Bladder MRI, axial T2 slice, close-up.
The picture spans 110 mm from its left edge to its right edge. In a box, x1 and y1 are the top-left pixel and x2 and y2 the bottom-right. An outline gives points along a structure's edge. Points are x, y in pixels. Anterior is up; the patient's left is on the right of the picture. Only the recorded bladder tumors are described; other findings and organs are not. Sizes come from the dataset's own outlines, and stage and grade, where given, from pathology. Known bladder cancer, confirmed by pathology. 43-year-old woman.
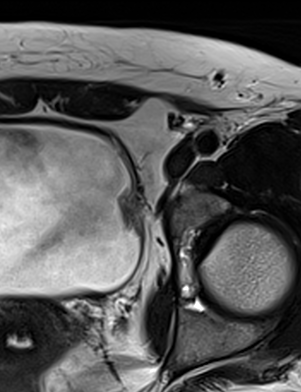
A mass to the patient's left of the midline measures 2.0 x 0.8 cm in this plane. Its largest section is on another slice.
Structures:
- Mass: box x1=117 y1=183 x2=141 y2=237